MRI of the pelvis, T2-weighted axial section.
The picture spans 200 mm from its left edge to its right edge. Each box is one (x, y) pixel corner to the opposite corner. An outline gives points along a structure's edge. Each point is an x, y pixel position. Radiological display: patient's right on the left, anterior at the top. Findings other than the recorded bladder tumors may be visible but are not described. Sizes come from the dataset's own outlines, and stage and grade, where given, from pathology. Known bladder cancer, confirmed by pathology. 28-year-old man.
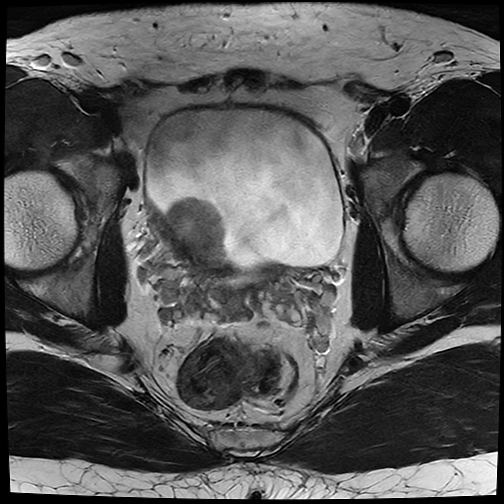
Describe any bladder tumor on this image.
A mass to the patient's right of the midline measures 34 x 21 mm in this plane.
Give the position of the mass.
Box (165, 193) to (226, 269).
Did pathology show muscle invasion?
On pathology this was muscle-invasive (T2, invading muscle) and high grade.